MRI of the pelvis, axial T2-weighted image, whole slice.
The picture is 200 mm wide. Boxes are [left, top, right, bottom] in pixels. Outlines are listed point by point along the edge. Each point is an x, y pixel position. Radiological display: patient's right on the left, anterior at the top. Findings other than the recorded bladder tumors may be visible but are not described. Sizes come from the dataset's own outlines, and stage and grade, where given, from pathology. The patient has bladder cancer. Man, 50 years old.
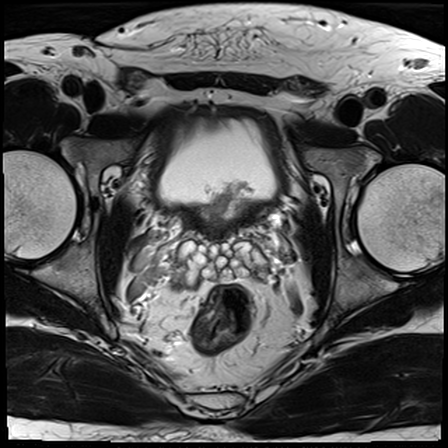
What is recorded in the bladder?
There is a bladder tumor, 2.8 x 1.7 cm on this image.
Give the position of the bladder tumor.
Outline 233,179 245,181 255,189 254,192 241,189 244,192 242,195 240,192 228,202 227,209 219,220 209,221 203,219 199,205 207,203 212,199 210,193 205,191 205,185 209,185 214,193 223,189 224,182.
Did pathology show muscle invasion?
Pathology result: pTa, non-invasive papillary carcinoma; low grade.